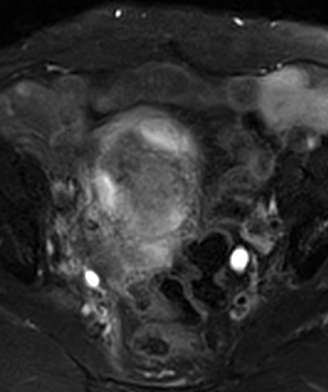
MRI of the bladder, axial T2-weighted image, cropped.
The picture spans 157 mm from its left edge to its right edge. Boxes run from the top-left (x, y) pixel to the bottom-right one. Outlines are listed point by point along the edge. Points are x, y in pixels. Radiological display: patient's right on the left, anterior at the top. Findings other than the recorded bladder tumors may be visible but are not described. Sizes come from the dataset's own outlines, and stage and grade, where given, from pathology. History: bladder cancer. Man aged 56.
The mass is seen at box (101, 131) to (197, 236).
A mass measures 5.2 x 4.6 cm in this plane. This slice lies above its largest section.